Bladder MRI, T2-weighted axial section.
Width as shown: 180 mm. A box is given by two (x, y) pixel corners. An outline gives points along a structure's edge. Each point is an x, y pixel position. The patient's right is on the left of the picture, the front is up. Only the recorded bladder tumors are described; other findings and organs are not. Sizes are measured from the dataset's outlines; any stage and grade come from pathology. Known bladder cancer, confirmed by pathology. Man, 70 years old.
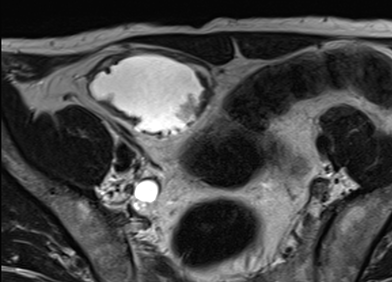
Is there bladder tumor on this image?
A mass is seen on the patient's right; it measures 8 x 6 mm on this slice.
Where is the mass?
Box (98, 92)-(113, 105).
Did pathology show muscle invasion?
On pathology this was non-muscle-invasive (Ta, non-invasive papillary carcinoma) and high grade.